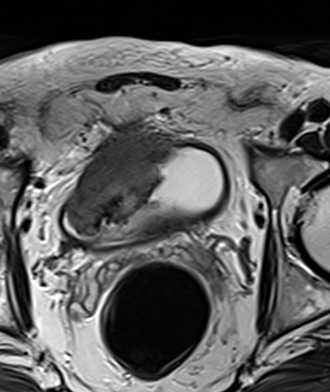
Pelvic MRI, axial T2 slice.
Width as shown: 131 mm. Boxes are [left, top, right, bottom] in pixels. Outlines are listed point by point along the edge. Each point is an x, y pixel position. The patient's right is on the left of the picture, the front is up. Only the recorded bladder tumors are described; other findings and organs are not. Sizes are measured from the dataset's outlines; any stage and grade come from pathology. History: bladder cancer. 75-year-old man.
There is a tumor, 59 x 32 mm on this image.
The tumor is seen at box [64, 126, 179, 236].
Pathology result: pT3, invading perivesical tissue; high grade.